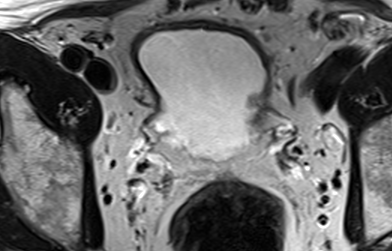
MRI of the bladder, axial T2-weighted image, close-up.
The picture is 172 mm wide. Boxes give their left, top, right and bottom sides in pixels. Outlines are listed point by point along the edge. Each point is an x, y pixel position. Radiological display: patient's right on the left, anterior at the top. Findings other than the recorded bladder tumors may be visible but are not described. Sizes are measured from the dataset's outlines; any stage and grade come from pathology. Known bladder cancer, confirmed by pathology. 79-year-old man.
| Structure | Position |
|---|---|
| bladder mass | box left=246, top=91, right=264, bottom=126 |
There is a bladder mass, 17 x 9 mm on this image. Its largest section is on another slice.